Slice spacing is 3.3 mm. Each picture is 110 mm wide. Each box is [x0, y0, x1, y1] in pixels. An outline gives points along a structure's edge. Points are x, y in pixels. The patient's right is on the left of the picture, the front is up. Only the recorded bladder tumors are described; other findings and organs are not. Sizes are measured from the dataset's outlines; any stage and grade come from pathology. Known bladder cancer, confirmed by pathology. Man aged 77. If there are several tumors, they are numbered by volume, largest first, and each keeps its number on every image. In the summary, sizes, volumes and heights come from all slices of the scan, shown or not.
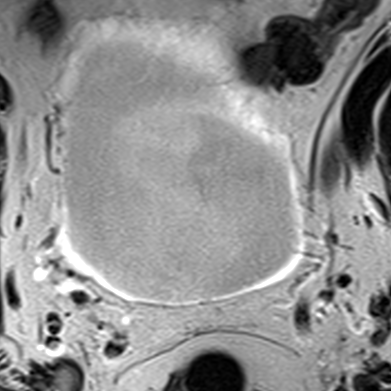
Pelvic MRI: 5 axial T2-weighted images, ordered from inferior to superior.
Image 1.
The slice passes just below the recorded tumor.
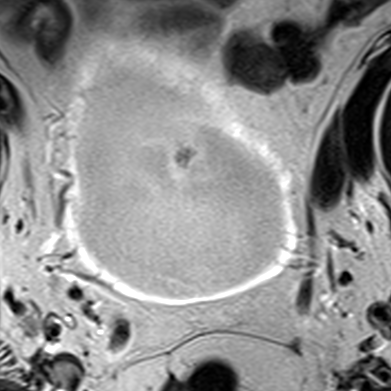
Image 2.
A mass is seen; it measures 8 x 7 mm on this slice. It is larger on other slices. Position: mass box [172, 143, 197, 166].
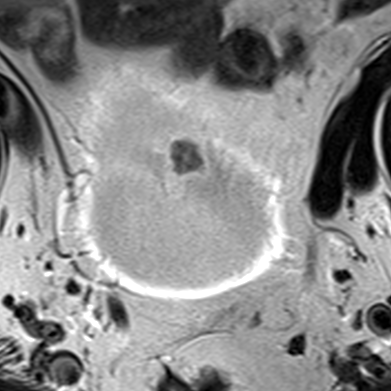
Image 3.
There is a mass, 1.2 x 1.1 cm on this image. Position: mass box [172, 136, 206, 173].
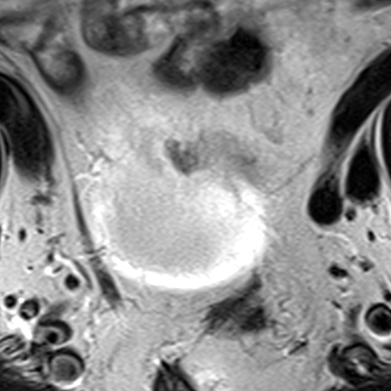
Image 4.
A mass measures 1.3 x 0.9 cm in this plane. Position: mass box [163, 138, 197, 177].
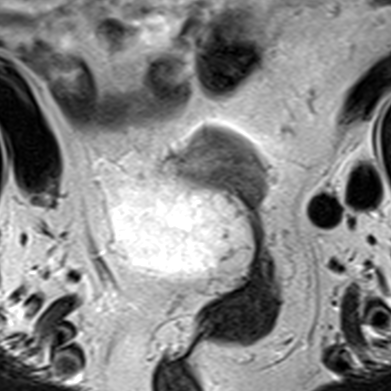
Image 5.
This image lies above the recorded tumor.
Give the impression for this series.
There is one recorded bladder tumor. The tumor: 1.2 x 1.1 cm; largest cross-section at or near image 3. Pathology result: pTa, non-invasive papillary carcinoma; high grade.